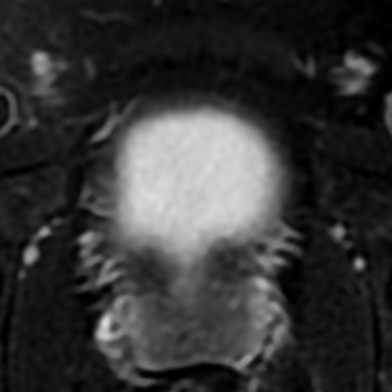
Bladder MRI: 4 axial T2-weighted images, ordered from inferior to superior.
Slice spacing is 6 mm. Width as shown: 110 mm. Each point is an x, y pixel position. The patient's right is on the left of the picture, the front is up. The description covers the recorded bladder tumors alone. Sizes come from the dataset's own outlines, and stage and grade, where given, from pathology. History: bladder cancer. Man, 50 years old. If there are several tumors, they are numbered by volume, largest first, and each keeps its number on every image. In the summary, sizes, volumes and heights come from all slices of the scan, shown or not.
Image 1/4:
This image lies below the recorded tumor.
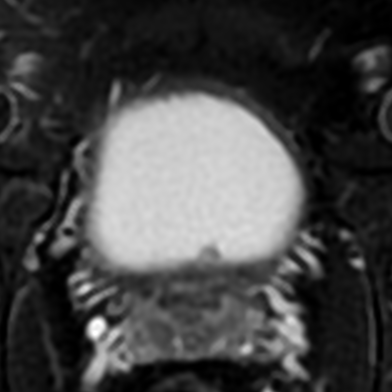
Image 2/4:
There is a mass, 13 x 9 mm on this image. Position: mass (209, 259).
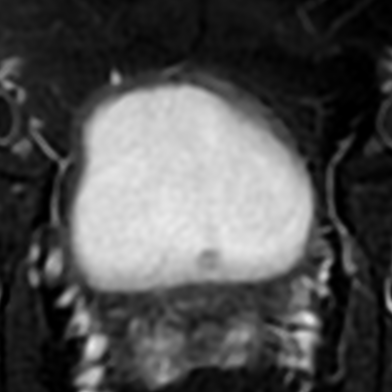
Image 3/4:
There is a mass, 9 x 8 mm on this image. Position: mass (211, 259).
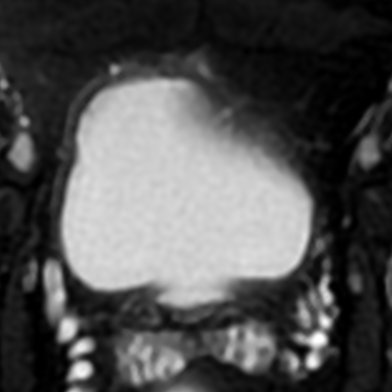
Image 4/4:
This image lies above the recorded tumor.
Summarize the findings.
- A single bladder tumor is recorded.
- The tumor: 13 x 9 x 12 mm; largest cross-section at or near image 2.
- Recorded pathology: non-muscle-invasive, Ta.